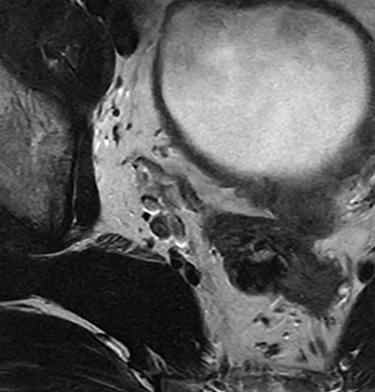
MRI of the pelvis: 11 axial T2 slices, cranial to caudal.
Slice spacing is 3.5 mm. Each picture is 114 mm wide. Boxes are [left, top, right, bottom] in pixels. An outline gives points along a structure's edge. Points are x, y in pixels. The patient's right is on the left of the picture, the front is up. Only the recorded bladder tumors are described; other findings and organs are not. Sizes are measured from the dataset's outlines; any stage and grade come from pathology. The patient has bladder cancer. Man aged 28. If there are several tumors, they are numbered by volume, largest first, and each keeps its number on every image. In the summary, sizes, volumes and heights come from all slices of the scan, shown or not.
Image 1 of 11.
This image lies above the recorded tumor.
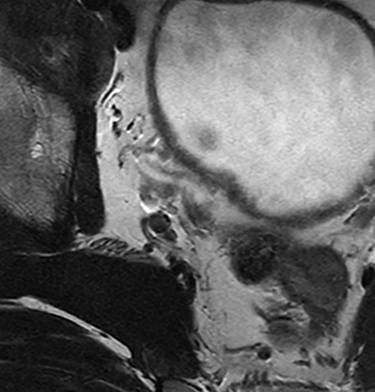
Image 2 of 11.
A mass is seen on the patient's right; it measures 11 x 9 mm on this slice. It is larger on other slices. Position: mass box [190, 120, 219, 150].
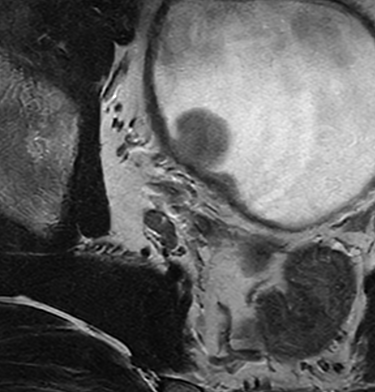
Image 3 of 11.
A mass is seen on the patient's right; it measures 31 x 20 mm on this slice. This slice lies above its largest section. Position: mass box [171, 103, 242, 195].
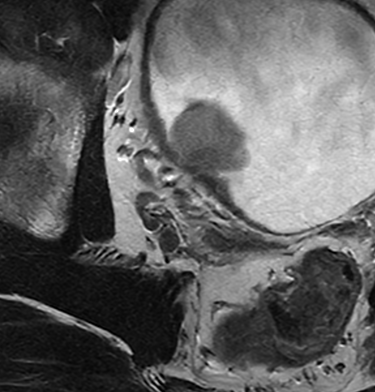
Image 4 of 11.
A mass is seen to the patient's right of the midline; it measures 33 x 24 mm on this slice. Position: mass box [168, 99, 251, 200].
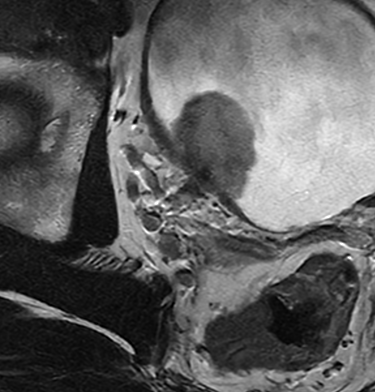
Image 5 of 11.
A mass is seen on the patient's right; it measures 35 x 26 mm on this slice. Position: mass box [172, 87, 260, 200].
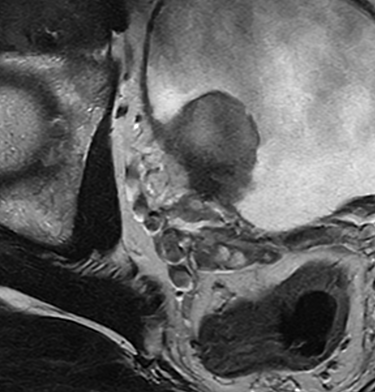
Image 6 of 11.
A mass is seen to the patient's right of the midline; it measures 36 x 27 mm on this slice. Position: mass box [157, 90, 261, 202].
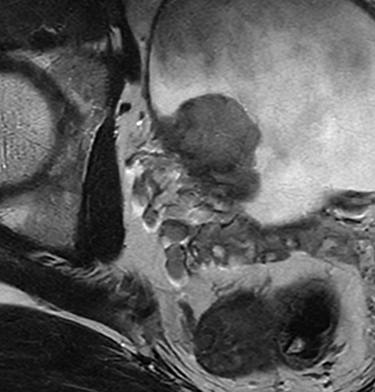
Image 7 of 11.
A mass is seen on the patient's right; it measures 38 x 26 mm on this slice. Position: mass box [159, 91, 262, 200].
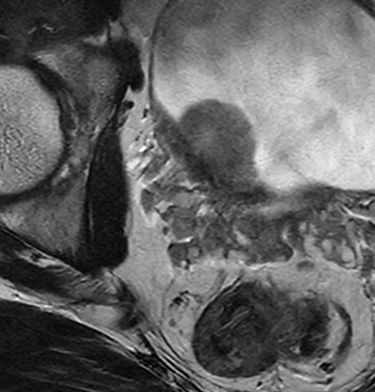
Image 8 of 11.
A mass to the patient's right of the midline measures 34 x 21 mm in this plane. Position: mass box [177, 94, 257, 193].
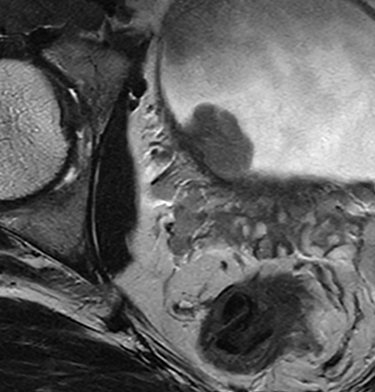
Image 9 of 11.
There is a mass to the patient's right of the midline, 26 x 18 mm on this image. This slice lies below its largest section. Position: mass box [180, 102, 253, 182].
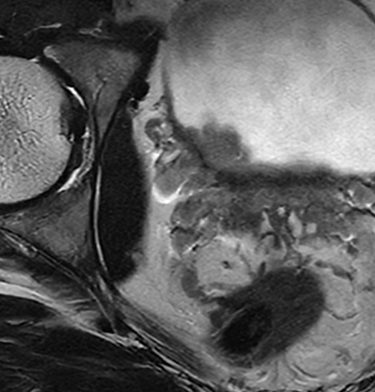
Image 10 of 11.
A mass on the patient's right measures 23 x 15 mm in this plane. This slice lies below its largest section. Position: mass box [188, 123, 253, 171].
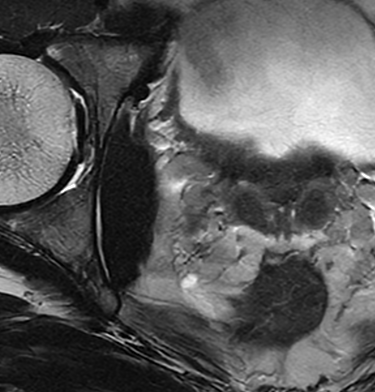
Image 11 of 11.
The slice passes just below the recorded tumor.
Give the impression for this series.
- There is one recorded bladder tumor.
- The tumor: 36 x 27 x 31 mm to the patient's right of the midline, about 14 mL; largest cross-section at or near image 6.
- Pathology: muscle-invasive bladder cancer, pT2, high grade.